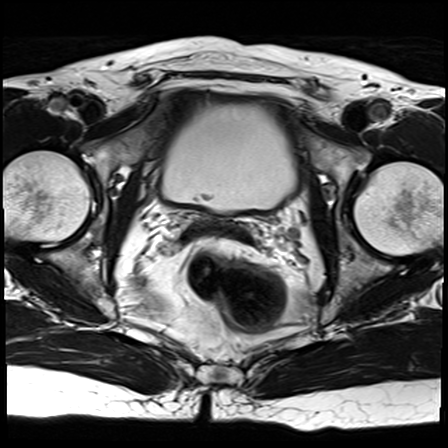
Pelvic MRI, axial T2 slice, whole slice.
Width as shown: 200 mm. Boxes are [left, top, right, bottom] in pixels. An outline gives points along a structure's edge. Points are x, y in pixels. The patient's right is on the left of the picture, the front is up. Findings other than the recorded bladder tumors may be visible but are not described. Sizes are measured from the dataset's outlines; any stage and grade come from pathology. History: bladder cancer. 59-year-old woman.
There is a bladder tumor, 1.1 x 0.6 cm on this image.
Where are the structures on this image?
The bladder tumor lies at box [193, 192, 215, 203].
Pathology result: pTa, non-invasive papillary carcinoma; low grade.